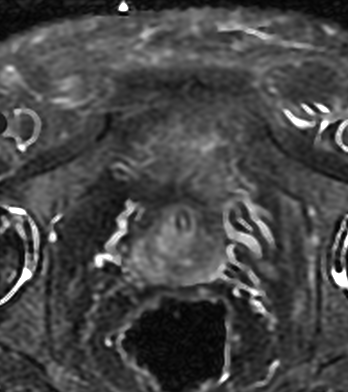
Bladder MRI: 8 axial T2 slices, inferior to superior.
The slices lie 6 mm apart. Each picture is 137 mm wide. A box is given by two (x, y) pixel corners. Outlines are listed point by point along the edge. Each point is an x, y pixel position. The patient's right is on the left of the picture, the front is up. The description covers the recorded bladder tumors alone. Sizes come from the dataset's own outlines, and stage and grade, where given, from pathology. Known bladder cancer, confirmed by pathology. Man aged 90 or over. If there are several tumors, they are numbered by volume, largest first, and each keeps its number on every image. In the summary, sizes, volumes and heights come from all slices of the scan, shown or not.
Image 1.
The slice passes just below the recorded tumor.
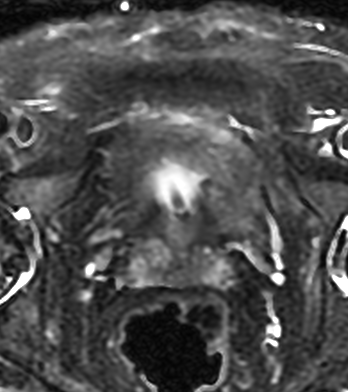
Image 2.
There is a bladder mass on the patient's left, 28 x 23 mm on this image. This slice lies below its largest section. Position: bladder mass box (202, 184)-(263, 231).
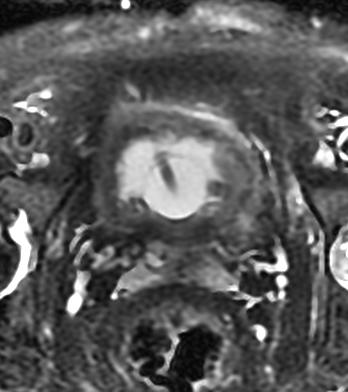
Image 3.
A bladder mass on the patient's left measures 35 x 25 mm in this plane. This slice lies below its largest section. Position: bladder mass box (203, 143)-(263, 229).
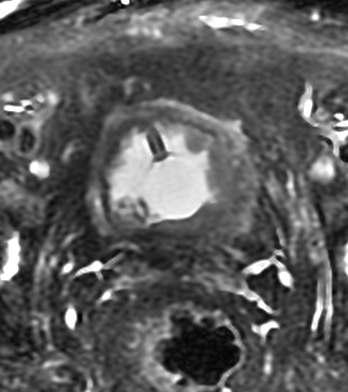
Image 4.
A bladder mass is seen to the patient's left of the midline; it measures 51 x 35 mm on this slice. Position: bladder mass box (185, 119)-(256, 243).
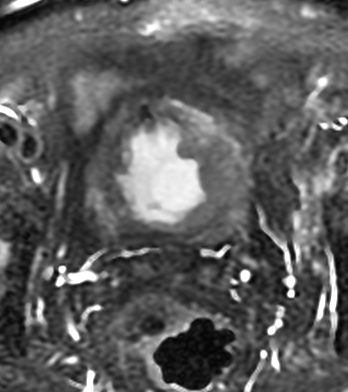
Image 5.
There is a bladder mass, 46 x 41 mm on this image. Position: bladder mass box (153, 132)-(245, 247).
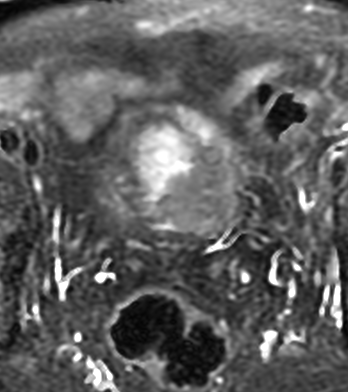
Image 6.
There is a bladder mass, 56 x 42 mm on this image. Position: bladder mass box (150, 102)-(236, 236).
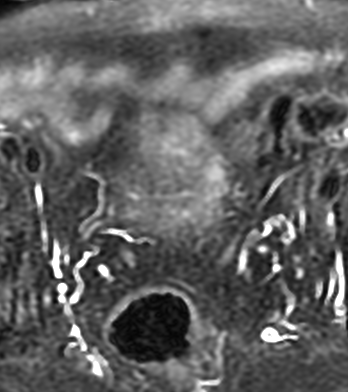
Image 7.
A bladder mass is seen; it measures 26 x 13 mm on this slice. Its largest section is on another slice. Position: bladder mass outline (216, 157) (223, 168) (222, 186) (229, 189) (229, 195) (216, 198) (216, 220) (205, 222) (207, 213) (195, 211) (195, 207) (207, 189) (204, 172).
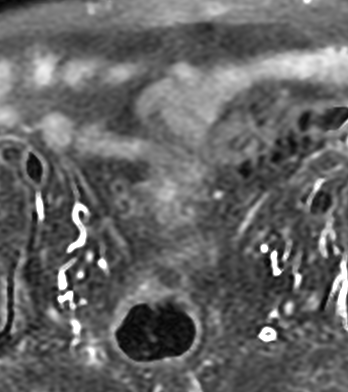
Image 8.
This image lies above the recorded tumor.
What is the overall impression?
A single bladder tumor is recorded. The tumor: 56 x 42 x 36 mm, about 22 mL; largest cross-section at or near image 6. Recorded pathology: muscle-invasive, T3.